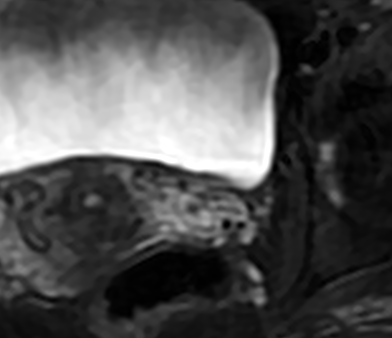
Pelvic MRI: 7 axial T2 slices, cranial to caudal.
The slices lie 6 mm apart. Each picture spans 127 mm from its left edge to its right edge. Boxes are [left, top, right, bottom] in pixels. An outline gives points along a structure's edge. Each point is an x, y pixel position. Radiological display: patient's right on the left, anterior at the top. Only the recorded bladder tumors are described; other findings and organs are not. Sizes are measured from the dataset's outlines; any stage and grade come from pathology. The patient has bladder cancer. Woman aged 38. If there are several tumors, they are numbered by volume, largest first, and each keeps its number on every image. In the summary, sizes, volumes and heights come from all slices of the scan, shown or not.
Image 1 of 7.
The slice passes just above the recorded tumor.
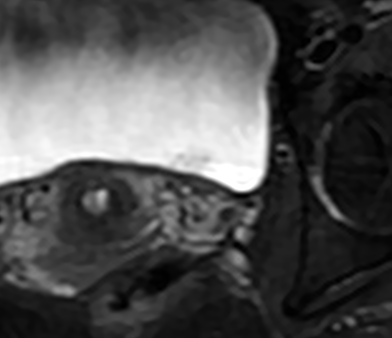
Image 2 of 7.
There is a mass on the patient's left, 1.4 x 0.8 cm on this image. It is larger on other slices. Position: mass box [169, 152, 211, 171].
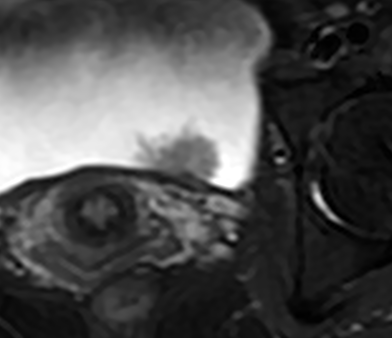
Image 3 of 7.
A mass is seen on the patient's left; it measures 3.0 x 2.0 cm on this slice. Position: mass box [131, 119, 221, 181].
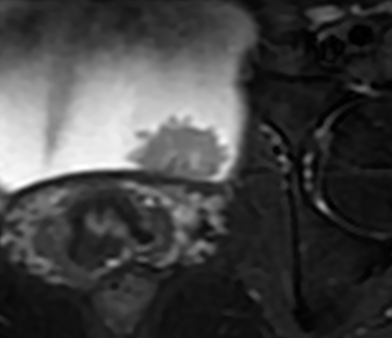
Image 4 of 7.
There is a mass on the patient's left, 3.4 x 2.2 cm on this image. Position: mass box [126, 116, 229, 178].
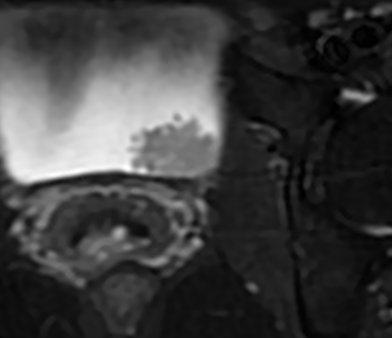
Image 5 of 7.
A mass to the patient's left of the midline measures 2.9 x 2.2 cm in this plane. Position: mass box [131, 114, 216, 178].
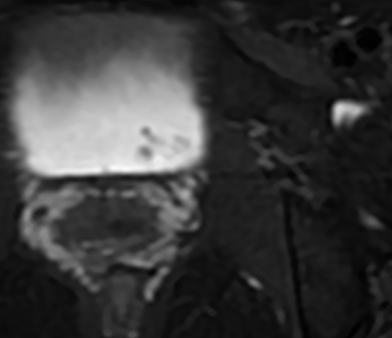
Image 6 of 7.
A mass is seen; it measures 1.9 x 1.2 cm on this slice. This slice lies below its largest section. Position: mass box [136, 126, 191, 161].
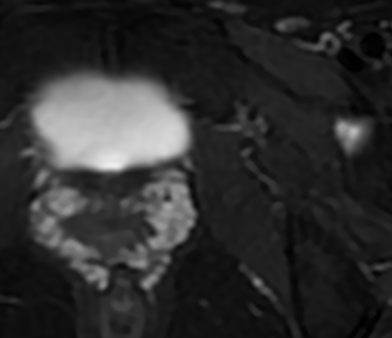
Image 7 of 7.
The slice passes just below the recorded tumor.
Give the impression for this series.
A single bladder tumor is recorded. The tumor: 3.4 x 2.2 x 3.0 cm to the patient's left of the midline, about 8 mL; largest cross-section at or near image 4. On pathology this was non-muscle-invasive (Ta, non-invasive papillary carcinoma) and high grade.